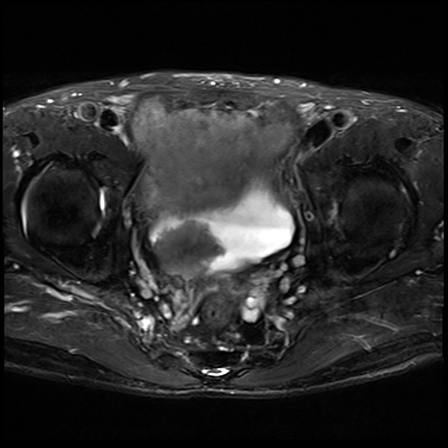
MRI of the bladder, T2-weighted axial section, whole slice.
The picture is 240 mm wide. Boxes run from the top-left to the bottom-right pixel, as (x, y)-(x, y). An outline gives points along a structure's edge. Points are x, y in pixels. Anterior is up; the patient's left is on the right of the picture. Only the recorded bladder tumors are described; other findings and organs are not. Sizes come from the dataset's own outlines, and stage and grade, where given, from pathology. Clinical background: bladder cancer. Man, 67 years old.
A bladder mass is seen on the patient's right; it measures 3.9 x 3.3 cm on this slice.
Bladder mass: outline (185, 220) (205, 221) (217, 242) (223, 245) (224, 252) (216, 256) (196, 276) (182, 279) (160, 269) (154, 256) (154, 241) (165, 227) (174, 227).
On pathology this was non-muscle-invasive (Ta, non-invasive papillary carcinoma) and low grade.